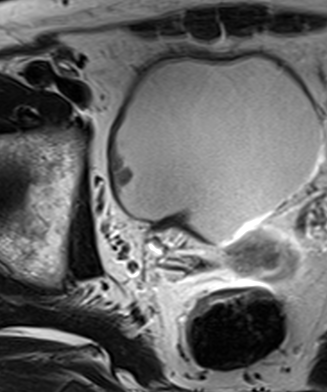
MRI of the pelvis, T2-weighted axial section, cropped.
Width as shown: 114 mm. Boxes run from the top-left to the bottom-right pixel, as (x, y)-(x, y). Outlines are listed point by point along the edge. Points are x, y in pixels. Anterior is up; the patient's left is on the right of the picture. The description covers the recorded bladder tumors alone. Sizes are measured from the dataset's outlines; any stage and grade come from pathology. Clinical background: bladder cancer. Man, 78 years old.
[{"name": "bladder tumor", "at": "box (111, 142)-(132, 196)"}]
There is a bladder tumor on the patient's right, 19 x 7 mm on this image.
Pathology: non-muscle-invasive bladder cancer, pT1, high grade.